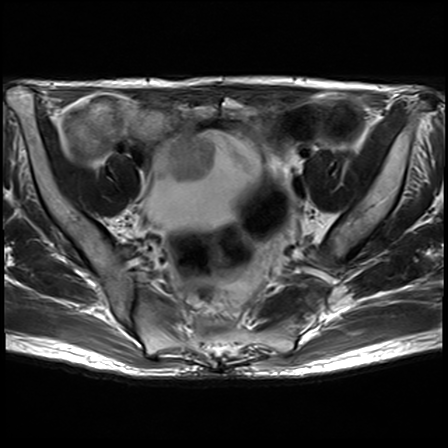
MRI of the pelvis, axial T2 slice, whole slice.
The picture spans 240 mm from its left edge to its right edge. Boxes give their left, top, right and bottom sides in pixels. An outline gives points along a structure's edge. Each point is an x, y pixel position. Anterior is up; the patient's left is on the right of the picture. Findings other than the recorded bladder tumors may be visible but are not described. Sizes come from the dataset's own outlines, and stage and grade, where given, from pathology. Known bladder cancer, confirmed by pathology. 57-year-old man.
There are two recorded tumor areas on this image, sized in this plane. Area 1: 3.1 x 2.8 cm on the patient's right. Area 2: 3.1 x 1.0 cm, above its largest section.
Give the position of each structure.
Tumor area 1: outline (182, 132) (209, 137) (216, 144) (214, 167) (199, 181) (174, 181) (167, 170) (167, 154).
Tumor area 2 lies at outline (221, 135) (226, 135) (230, 137) (240, 150) (252, 161) (256, 163) (258, 171) (261, 175) (259, 177) (248, 175) (233, 163) (227, 149) (221, 142).
Pathology, the same for each: muscle-invasive, pT2, low grade.